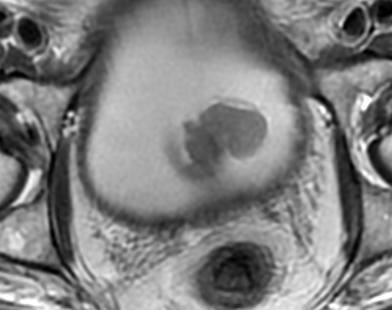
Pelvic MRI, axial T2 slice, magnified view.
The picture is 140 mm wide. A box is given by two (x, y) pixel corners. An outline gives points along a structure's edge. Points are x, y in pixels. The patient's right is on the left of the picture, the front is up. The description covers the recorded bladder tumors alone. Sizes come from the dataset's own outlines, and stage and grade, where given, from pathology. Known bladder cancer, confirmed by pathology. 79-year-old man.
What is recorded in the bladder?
A bladder tumor measures 3.2 x 2.8 cm in this plane.
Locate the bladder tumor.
Box (183, 98)-(268, 174).
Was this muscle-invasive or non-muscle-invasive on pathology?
Recorded pathology: muscle-invasive, T2.